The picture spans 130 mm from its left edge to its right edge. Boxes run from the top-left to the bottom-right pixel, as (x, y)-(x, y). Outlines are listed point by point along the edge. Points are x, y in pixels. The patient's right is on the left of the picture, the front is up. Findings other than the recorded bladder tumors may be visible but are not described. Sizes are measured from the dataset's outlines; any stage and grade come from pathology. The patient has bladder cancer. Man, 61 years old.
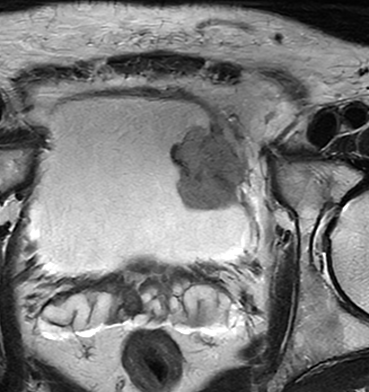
Bladder MRI, axial T2 slice, magnified view.
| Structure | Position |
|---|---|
| bladder tumor | outline (211, 122) (219, 123) (245, 174) (234, 202) (187, 208) (176, 188) (178, 166) (170, 157) (172, 148) (185, 132) (194, 128) (207, 130) |
There is a bladder tumor on the patient's left, 32 x 28 mm on this image.
Pathology result: pT3, invading perivesical tissue; high grade.